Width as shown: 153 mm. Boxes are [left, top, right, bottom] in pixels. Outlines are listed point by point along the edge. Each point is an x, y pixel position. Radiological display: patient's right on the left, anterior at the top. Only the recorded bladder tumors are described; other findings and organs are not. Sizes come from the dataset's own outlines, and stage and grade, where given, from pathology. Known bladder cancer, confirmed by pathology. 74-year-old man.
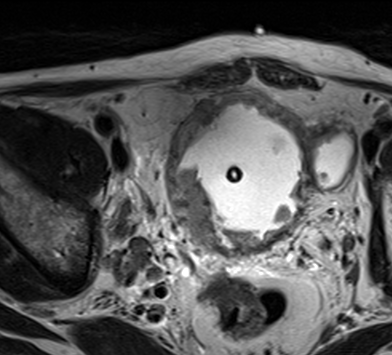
Pelvic MRI, axial T2-weighted image, close-up.
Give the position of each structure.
The bladder tumor lies at outline 195,165 208,213 214,219 224,248 234,245 224,227 253,229 258,238 262,232 275,230 280,224 274,213 283,203 290,218 277,237 261,250 234,256 219,256 190,242 170,192 174,179.
A bladder tumor is seen; it measures 49 x 34 mm on this slice.
Pathology result: pT1, invading subepithelial connective tissue; high grade.